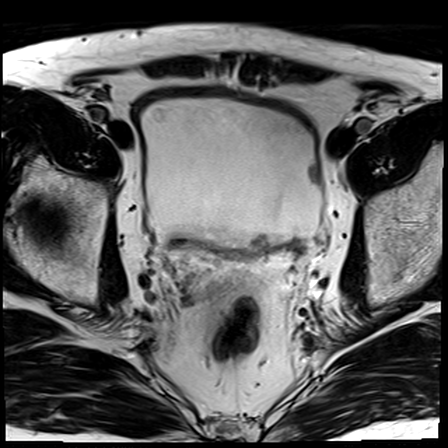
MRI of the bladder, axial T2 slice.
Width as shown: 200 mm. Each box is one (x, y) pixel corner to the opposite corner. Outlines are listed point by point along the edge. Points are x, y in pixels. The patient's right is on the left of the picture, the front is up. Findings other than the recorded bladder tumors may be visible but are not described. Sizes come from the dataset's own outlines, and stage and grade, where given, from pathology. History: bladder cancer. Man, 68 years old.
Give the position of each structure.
Tumor area 1 is seen at box (246, 230) to (280, 247).
Tumor area 2 lies at box (307, 162) to (320, 185).
Two tumor areas are recorded; sizes are in this plane. Area 1: 16 x 8 mm. Area 2: 11 x 6 mm on the patient's left.
Each is recorded as non-muscle-invasive (pT1), high grade.